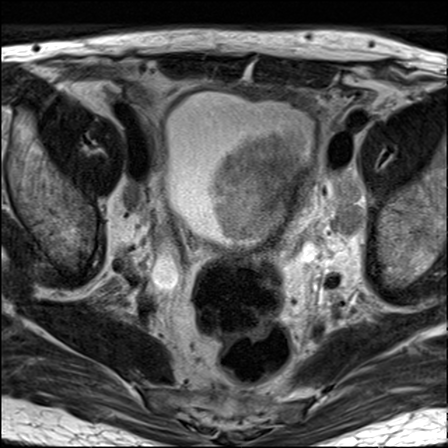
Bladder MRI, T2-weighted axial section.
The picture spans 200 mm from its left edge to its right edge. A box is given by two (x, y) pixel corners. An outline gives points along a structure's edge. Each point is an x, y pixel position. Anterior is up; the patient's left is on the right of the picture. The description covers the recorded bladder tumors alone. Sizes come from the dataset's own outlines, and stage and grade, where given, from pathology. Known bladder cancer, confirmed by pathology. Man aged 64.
Findings: There is a mass, 61 x 40 mm on this image.
Structures:
- Mass: box (206, 122)-(310, 244)
On pathology this was muscle-invasive (T3, invading perivesical tissue) and high grade.